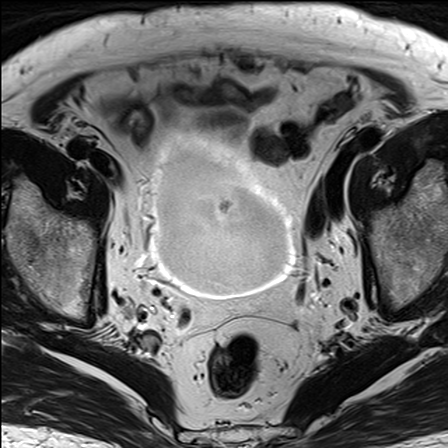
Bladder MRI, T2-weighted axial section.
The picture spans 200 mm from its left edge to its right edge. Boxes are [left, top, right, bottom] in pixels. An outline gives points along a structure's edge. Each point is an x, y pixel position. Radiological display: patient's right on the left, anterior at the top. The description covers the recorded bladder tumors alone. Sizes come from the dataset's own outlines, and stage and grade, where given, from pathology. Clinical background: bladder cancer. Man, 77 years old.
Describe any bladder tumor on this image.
A bladder tumor measures 8 x 7 mm in this plane. Its largest section is on another slice.
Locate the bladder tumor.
Box [217, 197, 233, 212].